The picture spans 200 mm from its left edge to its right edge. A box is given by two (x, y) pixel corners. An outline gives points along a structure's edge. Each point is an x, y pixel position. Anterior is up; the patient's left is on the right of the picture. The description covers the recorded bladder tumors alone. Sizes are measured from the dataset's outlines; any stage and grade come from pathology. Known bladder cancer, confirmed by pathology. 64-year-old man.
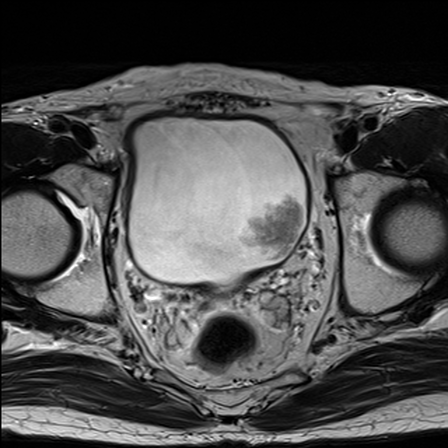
MRI of the pelvis, axial T2 slice, full field of view.
Findings: A bladder mass is seen to the patient's left of the midline; it measures 33 x 27 mm on this slice.
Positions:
- Bladder mass: box (237, 192)-(303, 261)
Recorded pathology: non-muscle-invasive, Ta.